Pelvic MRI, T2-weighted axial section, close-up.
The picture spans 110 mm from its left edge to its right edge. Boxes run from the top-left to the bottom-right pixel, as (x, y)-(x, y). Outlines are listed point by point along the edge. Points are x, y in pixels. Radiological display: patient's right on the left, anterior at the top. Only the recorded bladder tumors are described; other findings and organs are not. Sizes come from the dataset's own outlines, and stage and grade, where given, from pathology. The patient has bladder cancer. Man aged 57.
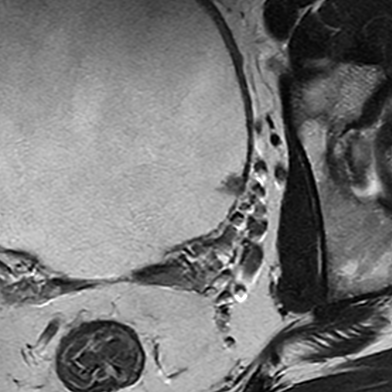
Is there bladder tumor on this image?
A bladder tumor on the patient's left measures 8 x 6 mm in this plane. Its largest section is on another slice.
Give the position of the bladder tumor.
Box (216, 174)-(244, 194).